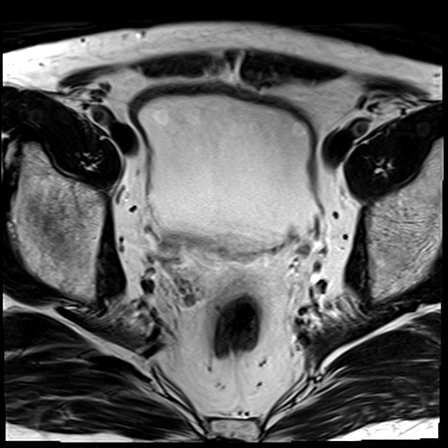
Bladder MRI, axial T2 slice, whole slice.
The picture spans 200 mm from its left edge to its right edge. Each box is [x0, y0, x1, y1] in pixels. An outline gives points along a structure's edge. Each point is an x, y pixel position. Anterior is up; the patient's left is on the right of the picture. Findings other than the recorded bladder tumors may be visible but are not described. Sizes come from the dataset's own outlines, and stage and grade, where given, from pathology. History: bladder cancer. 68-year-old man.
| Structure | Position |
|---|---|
| tumor | box [304, 157, 311, 188] |
There is a tumor to the patient's left of the midline, 14 x 4 mm on this image.
Pathology recorded a high-grade, non-muscle-invasive tumor (pT1).